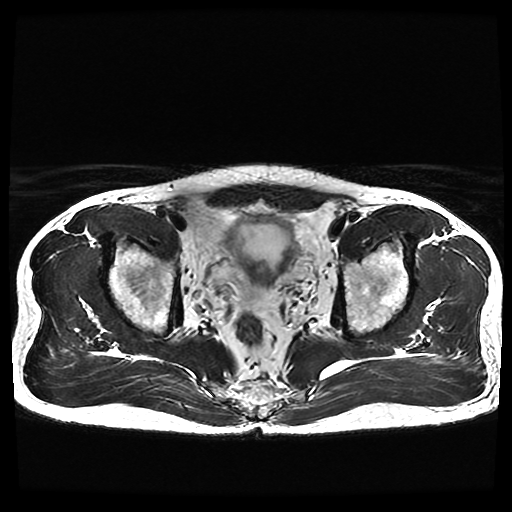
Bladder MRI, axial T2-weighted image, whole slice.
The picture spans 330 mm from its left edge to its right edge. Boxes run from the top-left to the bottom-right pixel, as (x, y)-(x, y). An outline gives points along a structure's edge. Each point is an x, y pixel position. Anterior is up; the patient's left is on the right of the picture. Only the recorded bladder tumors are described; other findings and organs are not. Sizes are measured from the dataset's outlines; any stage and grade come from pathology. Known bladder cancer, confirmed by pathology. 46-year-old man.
A mass is seen; it measures 3.1 x 1.7 cm on this slice.
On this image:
- Mass: outline (291, 248) (293, 253) (292, 260) (286, 271) (282, 274) (264, 279) (260, 276) (254, 276) (249, 271) (248, 265) (253, 261) (259, 260) (266, 260) (269, 268) (274, 268) (277, 262) (281, 260) (284, 252)
Pathology recorded a high-grade, muscle-invasive tumor (pT4).